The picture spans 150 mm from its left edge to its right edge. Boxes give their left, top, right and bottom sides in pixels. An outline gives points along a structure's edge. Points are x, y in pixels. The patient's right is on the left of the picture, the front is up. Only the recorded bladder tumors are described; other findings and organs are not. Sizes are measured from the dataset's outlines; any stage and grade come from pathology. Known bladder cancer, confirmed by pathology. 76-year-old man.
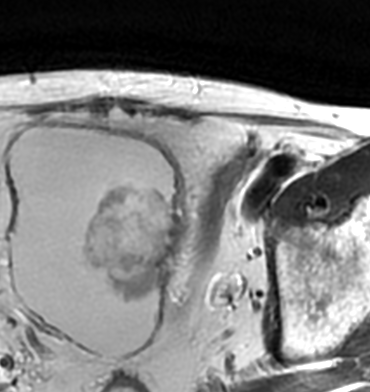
MRI of the bladder, T2-weighted axial section, cropped.
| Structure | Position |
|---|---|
| bladder mass | outline (125, 184) (156, 189) (167, 214) (184, 226) (179, 241) (162, 260) (158, 283) (134, 300) (125, 300) (115, 290) (106, 264) (92, 264) (84, 257) (84, 245) (99, 203) (110, 191) |
There is a bladder mass, 48 x 42 mm on this image.
Pathology result: pT2, invading muscle; high grade.